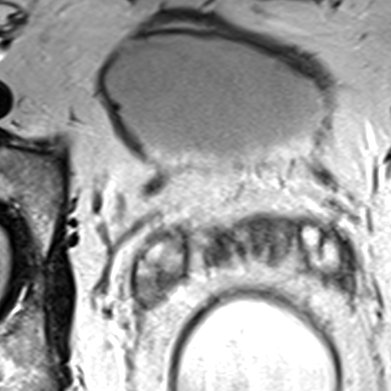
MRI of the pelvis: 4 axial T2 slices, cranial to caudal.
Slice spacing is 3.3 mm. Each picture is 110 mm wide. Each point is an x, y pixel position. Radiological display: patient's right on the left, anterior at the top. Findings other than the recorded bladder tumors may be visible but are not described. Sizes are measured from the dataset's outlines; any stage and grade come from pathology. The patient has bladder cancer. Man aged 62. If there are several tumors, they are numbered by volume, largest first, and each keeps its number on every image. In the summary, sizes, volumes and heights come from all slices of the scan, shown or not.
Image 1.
The slice passes just above the recorded tumor.
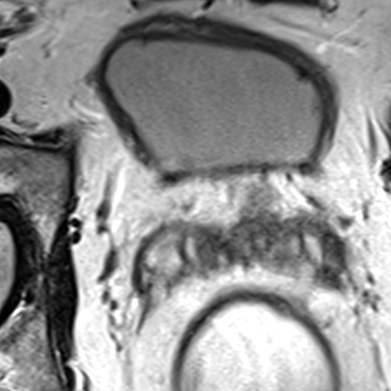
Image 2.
A bladder mass is seen; it measures 7 x 6 mm on this slice. Position: bladder mass (185, 159).
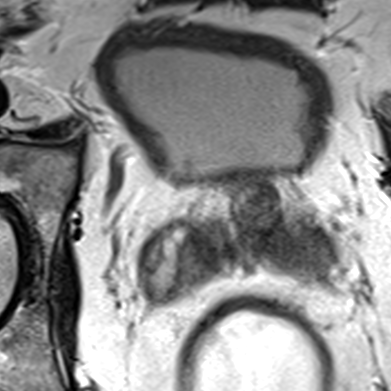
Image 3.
A bladder mass measures 7 x 5 mm in this plane. Position: bladder mass (188, 165).
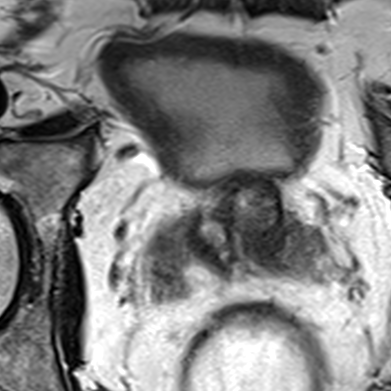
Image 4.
This image lies below the recorded tumor.
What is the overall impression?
There is one recorded bladder tumor. The tumor: 7 x 6 mm; largest cross-section at or near image 2. Pathology: non-muscle-invasive bladder cancer, pTa, low grade.